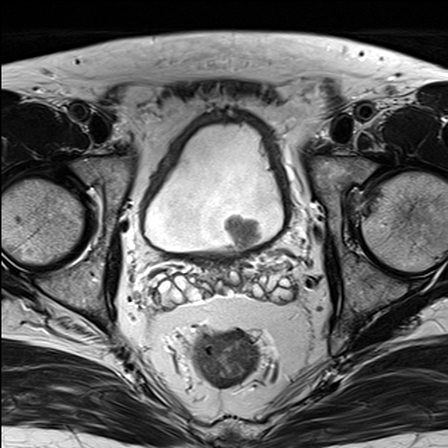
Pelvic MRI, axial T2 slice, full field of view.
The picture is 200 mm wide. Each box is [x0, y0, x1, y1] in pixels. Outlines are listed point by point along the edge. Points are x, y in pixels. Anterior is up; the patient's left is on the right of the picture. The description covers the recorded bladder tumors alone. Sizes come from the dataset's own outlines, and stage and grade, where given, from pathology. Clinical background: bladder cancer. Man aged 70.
There is a bladder mass, 20 x 19 mm on this image.
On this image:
- Bladder mass: box [223, 213, 261, 251]
Pathology recorded a high-grade, non-muscle-invasive tumor (pT1).